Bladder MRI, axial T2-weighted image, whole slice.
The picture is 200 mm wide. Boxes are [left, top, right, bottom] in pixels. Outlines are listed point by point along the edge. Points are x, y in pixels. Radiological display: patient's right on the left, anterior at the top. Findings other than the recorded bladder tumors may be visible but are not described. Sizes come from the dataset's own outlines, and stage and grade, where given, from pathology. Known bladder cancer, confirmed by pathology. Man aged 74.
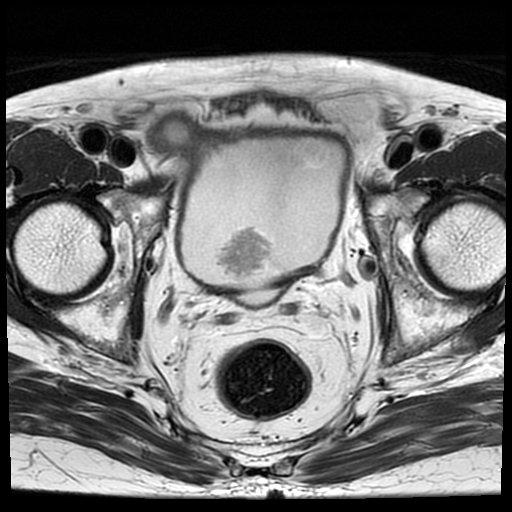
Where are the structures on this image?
The tumor is seen at outline 245,225 252,226 266,238 272,245 272,251 263,264 262,273 241,278 229,277 218,268 214,252 233,229.
There is a tumor, 24 x 20 mm on this image.
Pathology recorded a high-grade, non-muscle-invasive tumor (pT1).